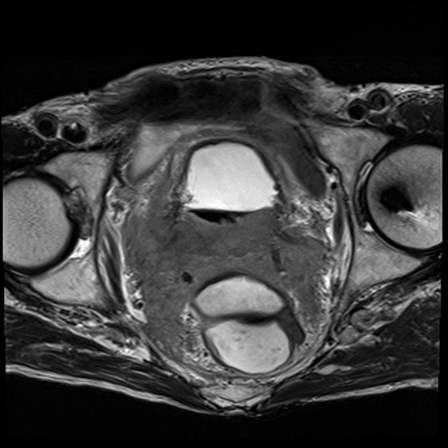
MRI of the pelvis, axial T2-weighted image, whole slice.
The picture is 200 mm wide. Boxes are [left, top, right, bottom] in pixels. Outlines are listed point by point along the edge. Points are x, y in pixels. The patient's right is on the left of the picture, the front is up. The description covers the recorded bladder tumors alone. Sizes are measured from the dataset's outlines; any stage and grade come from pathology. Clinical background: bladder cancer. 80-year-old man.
[{"name": "mass", "at": "box [125, 175, 335, 363]"}]
A mass is seen; it measures 9.9 x 8.9 cm on this slice.
Pathology recorded a high-grade, muscle-invasive tumor (pT4).